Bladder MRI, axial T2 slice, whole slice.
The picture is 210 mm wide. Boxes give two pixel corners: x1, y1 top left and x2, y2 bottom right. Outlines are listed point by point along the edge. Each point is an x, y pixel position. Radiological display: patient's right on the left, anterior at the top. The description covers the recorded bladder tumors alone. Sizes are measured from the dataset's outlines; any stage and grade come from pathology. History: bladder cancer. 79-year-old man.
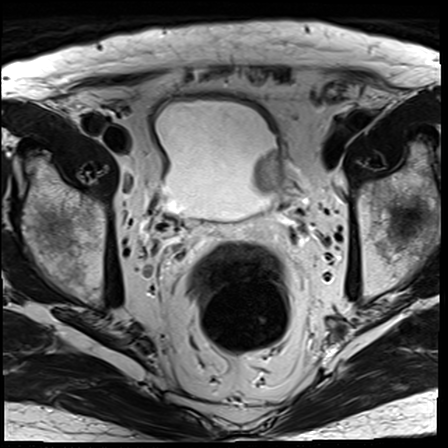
There is a bladder mass to the patient's left of the midline, 24 x 16 mm on this image.
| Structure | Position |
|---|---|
| bladder mass | outline 275,147 279,149 279,175 282,181 279,182 277,192 273,192 270,196 263,196 251,185 251,170 261,154 |
Pathology result: pTa, non-invasive papillary carcinoma; low grade.